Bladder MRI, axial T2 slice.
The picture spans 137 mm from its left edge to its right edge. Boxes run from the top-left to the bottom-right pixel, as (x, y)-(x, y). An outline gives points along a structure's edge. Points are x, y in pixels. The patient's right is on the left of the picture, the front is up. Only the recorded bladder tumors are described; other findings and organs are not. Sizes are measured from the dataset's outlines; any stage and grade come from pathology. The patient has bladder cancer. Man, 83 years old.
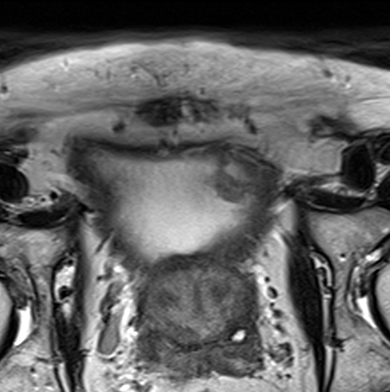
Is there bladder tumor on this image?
A bladder tumor is seen; it measures 20 x 13 mm on this slice.
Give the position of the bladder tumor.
Box (202, 164)-(258, 204).